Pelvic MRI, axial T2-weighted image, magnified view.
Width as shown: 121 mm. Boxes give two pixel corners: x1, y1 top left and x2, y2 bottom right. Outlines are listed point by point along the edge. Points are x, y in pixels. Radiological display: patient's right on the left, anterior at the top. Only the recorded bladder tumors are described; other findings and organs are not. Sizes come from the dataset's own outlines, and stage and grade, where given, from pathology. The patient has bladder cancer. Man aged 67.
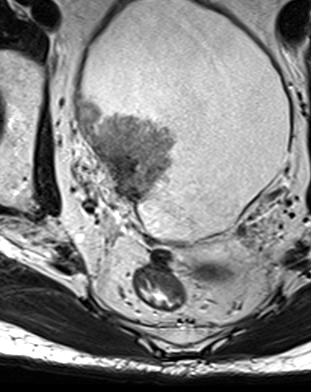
There is a mass on the patient's right, 49 x 32 mm on this image.
The mass occupies box x1=82 y1=93 x2=178 y2=206.
Pathology: muscle-invasive bladder cancer, pT2, high grade.